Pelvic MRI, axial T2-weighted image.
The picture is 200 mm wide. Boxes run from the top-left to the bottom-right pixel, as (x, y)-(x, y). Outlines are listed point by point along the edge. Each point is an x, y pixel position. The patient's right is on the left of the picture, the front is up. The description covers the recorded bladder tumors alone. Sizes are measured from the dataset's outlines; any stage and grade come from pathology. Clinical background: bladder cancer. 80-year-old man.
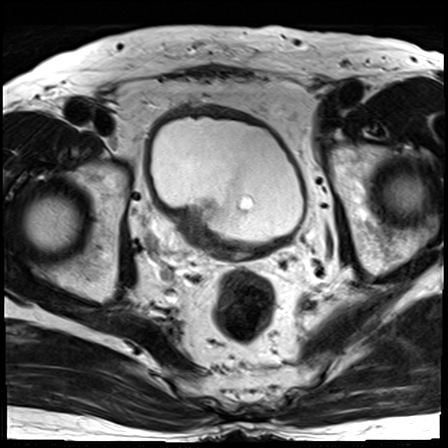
A bladder mass measures 12 x 11 mm in this plane. This slice lies below its largest section.
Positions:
- Bladder mass: box (193, 196)-(217, 222)